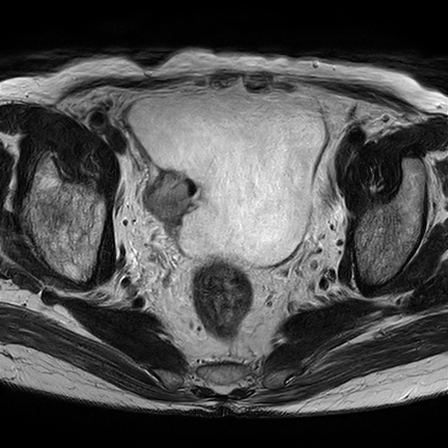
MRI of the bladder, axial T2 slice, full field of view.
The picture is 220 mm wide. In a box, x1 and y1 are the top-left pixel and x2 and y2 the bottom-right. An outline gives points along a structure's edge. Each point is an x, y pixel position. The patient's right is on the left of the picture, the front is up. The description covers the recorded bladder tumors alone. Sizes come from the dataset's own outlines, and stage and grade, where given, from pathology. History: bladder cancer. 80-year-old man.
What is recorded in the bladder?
There is a tumor on the patient's right, 3.6 x 2.9 cm on this image.
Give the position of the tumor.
Outline 161,168 184,171 198,190 183,216 185,225 175,239 166,236 163,225 147,212 141,198 141,193.
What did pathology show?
Pathology result: pT3, invading perivesical tissue; high grade.